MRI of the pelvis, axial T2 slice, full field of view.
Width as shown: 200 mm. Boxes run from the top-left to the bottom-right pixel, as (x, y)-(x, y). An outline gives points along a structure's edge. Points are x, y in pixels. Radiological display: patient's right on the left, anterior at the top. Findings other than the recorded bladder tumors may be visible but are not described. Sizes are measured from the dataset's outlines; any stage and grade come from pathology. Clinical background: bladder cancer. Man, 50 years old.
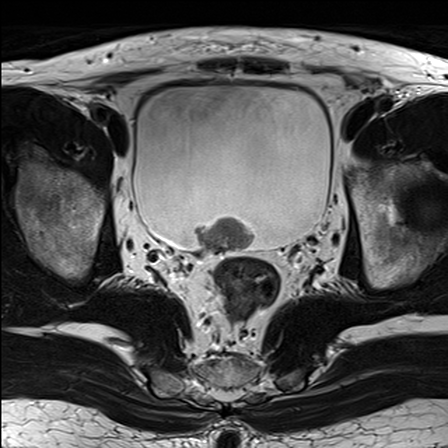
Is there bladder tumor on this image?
There is a mass, 28 x 15 mm on this image.
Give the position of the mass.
Box (193, 217)-(254, 250).
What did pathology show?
On pathology this was non-muscle-invasive (Ta, non-invasive papillary carcinoma) and high grade.